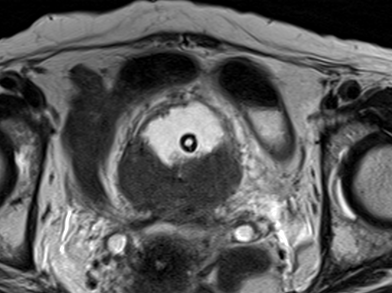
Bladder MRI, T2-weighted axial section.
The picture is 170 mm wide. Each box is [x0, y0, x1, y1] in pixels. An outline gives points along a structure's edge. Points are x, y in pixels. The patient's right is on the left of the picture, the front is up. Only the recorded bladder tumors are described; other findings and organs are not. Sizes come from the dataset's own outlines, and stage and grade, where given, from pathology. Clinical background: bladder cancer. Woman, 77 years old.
A mass measures 59 x 45 mm in this plane.
The mass lies at box [112, 128, 242, 221].
Pathology recorded a high-grade, muscle-invasive tumor (pT4).